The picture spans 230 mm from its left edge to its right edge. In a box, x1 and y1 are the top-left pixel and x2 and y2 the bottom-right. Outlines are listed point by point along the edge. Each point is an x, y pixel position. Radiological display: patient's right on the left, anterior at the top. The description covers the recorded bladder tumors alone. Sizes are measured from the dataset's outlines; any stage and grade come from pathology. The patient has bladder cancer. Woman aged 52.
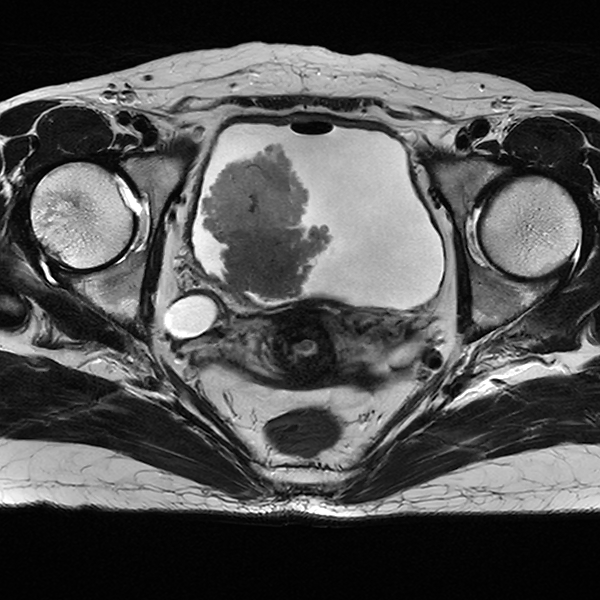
MRI of the pelvis, axial T2-weighted image, full field of view.
Findings: A bladder tumor is seen; it measures 6.1 x 5.2 cm on this slice.
On this image:
- Bladder tumor: outline 272,142 294,163 309,195 303,222 323,222 332,239 301,295 269,301 225,281 225,251 198,211 220,168
Pathology: muscle-invasive bladder cancer, pT2, high grade.